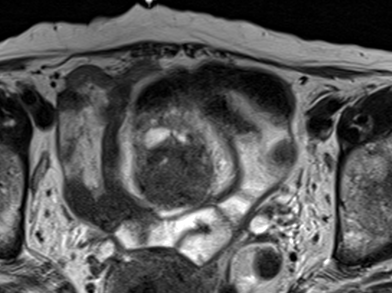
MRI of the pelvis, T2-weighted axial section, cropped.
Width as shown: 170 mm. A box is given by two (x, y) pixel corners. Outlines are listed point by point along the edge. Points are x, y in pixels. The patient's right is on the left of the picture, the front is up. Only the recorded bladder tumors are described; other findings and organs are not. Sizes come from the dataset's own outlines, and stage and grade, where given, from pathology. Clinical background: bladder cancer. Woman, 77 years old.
A mass measures 3.8 x 3.4 cm in this plane.
[{"name": "mass", "at": "outline (189, 130) (208, 144) (215, 159) (212, 186) (189, 208) (157, 208) (140, 193) (134, 169) (147, 147) (166, 140) (172, 131) (176, 140) (185, 143)"}]
Pathology: muscle-invasive bladder cancer, pT4, high grade.